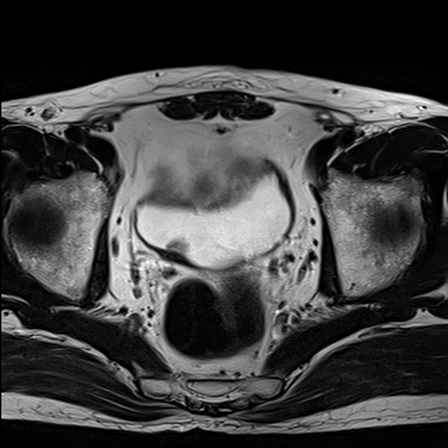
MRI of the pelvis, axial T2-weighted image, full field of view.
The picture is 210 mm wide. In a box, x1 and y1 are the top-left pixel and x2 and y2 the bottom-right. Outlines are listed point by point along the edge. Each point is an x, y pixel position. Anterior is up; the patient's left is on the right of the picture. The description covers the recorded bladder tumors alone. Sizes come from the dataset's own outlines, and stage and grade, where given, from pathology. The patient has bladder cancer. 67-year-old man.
There is a bladder mass on the patient's right, 14 x 10 mm on this image.
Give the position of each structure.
The bladder mass is seen at box x1=164 y1=235 x2=189 y2=254.
Pathology recorded a low-grade, non-muscle-invasive tumor (pTa).